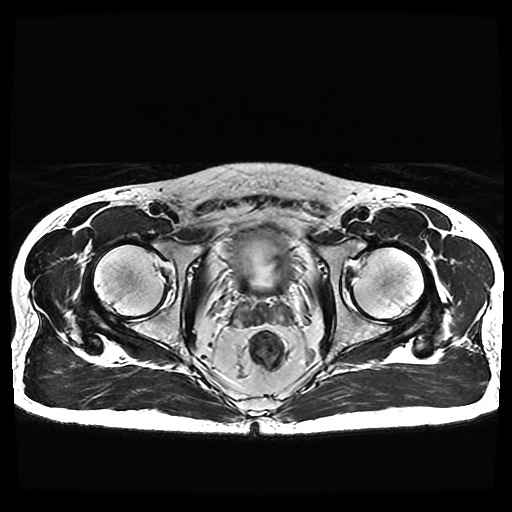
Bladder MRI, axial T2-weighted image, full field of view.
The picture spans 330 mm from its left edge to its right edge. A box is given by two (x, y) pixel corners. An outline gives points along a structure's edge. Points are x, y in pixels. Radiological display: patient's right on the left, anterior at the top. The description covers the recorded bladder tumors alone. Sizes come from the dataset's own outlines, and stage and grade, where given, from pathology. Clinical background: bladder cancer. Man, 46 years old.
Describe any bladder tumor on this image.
A tumor measures 27 x 15 mm in this plane.
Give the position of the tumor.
Box (268, 245)-(289, 285).
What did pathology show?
Pathology: muscle-invasive bladder cancer, pT4, high grade.